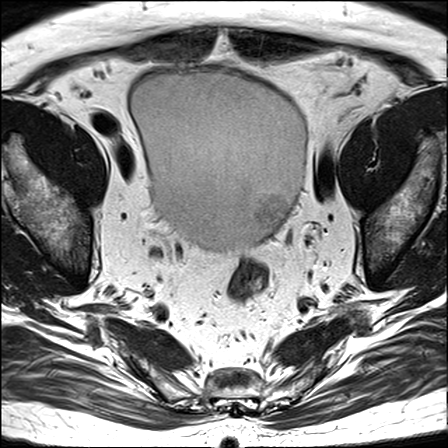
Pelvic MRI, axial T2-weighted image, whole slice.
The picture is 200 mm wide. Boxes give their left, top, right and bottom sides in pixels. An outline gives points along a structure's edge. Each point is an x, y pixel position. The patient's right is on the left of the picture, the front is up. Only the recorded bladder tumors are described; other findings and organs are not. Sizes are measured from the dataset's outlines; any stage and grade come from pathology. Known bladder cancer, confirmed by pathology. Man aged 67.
A tumor to the patient's left of the midline measures 18 x 12 mm in this plane. Its largest section is on another slice.
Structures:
- Tumor: outline (272, 193) (284, 196) (290, 207) (273, 227) (263, 228) (255, 214)